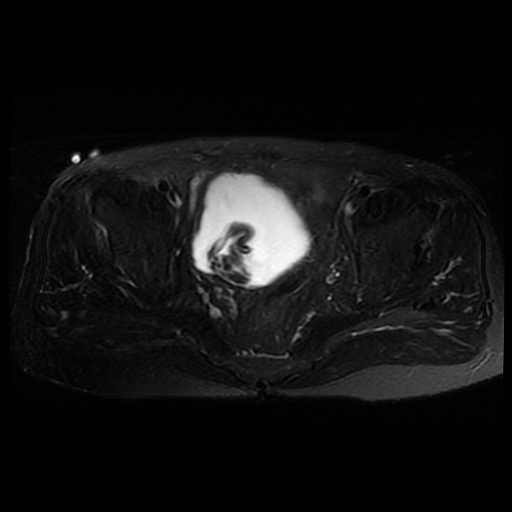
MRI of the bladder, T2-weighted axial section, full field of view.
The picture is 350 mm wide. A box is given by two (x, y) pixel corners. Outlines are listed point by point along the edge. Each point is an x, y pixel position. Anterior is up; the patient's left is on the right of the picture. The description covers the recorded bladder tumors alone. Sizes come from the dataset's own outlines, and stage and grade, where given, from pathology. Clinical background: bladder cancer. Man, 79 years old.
Findings: A bladder tumor is seen; it measures 44 x 35 mm on this slice.
Structures:
- Bladder tumor: outline (234, 222) (242, 222) (253, 228) (253, 234) (244, 242) (250, 251) (239, 253) (242, 256) (240, 261) (250, 275) (234, 265) (231, 267) (234, 271) (251, 278) (242, 285) (218, 275) (210, 267) (210, 261) (205, 257) (209, 248) (218, 239) (226, 236)
Pathology: muscle-invasive bladder cancer, pT2, low grade.